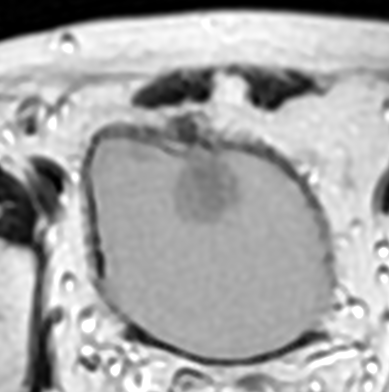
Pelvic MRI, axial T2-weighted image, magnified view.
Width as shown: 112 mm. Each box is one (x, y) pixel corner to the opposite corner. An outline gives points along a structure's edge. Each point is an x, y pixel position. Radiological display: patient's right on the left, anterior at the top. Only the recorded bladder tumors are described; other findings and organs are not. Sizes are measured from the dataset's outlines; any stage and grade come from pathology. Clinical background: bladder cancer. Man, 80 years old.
Two tumor areas are recorded; sizes are in this plane. Area 1: 25 x 19 mm. Area 2: 11 x 7 mm to the patient's right of the midline.
Tumor area 1 is seen at box (174, 144) to (239, 227).
Tumor area 2 occupies box (127, 137) to (158, 161).
Pathology, the same for each: non-muscle-invasive, pT1, high grade.